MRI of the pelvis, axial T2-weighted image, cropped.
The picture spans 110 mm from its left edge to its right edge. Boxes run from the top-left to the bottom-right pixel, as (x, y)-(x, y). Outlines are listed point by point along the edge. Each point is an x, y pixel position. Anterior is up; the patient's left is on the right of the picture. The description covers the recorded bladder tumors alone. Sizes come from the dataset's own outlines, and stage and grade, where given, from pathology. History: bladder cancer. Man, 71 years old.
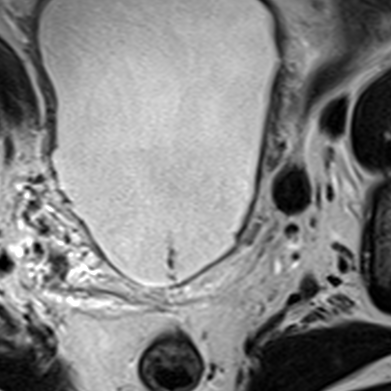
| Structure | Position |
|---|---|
| tumor area 1 | box (165, 243)-(175, 269) |
| tumor area 2 | box (165, 274)-(175, 280) |
Two tumor areas are recorded; sizes are in this plane. Area 1: 8 x 4 mm, largest section on another slice. Area 2: 3 x 2 mm.